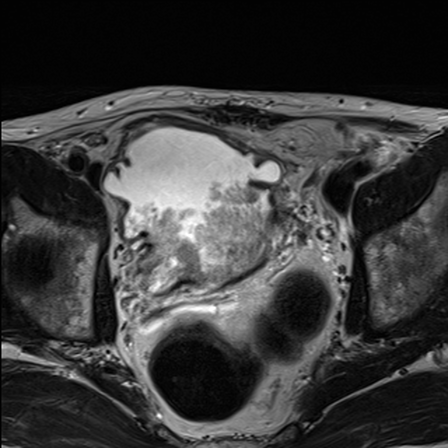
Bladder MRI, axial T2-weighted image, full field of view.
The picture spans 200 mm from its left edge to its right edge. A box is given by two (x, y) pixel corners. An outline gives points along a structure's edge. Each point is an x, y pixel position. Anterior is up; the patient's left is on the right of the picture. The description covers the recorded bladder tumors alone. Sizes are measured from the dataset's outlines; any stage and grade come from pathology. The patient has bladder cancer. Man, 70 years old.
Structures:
- Bladder mass: outline (233, 179) (258, 189) (272, 209) (261, 258) (217, 286) (203, 289) (182, 279) (150, 294) (139, 276) (154, 244) (142, 240) (133, 245) (149, 231) (143, 228) (126, 237) (128, 214) (149, 199) (158, 206) (196, 209) (184, 221) (191, 223) (199, 217) (210, 181)
A bladder mass measures 6.8 x 5.4 cm in this plane.
Pathology recorded a high-grade, non-muscle-invasive tumor (pTa).